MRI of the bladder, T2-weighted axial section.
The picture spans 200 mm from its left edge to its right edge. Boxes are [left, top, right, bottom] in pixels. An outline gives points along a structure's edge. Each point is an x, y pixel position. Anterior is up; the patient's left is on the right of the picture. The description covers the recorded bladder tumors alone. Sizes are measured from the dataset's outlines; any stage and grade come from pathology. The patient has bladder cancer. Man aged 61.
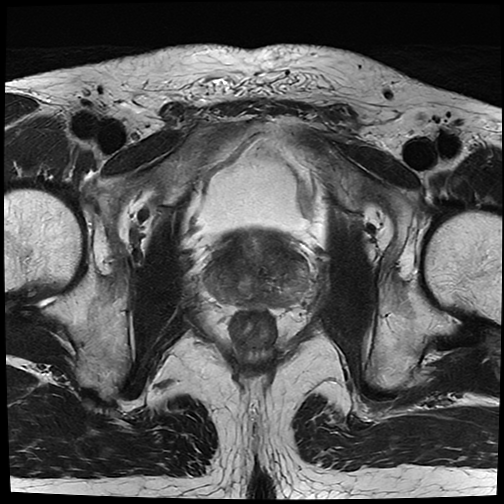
A mass is seen to the patient's left of the midline; it measures 1.7 x 0.6 cm on this slice. This slice lies below its largest section.
[{"name": "mass", "at": "box [296, 180, 311, 220]"}]